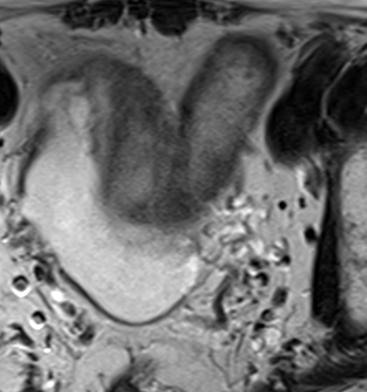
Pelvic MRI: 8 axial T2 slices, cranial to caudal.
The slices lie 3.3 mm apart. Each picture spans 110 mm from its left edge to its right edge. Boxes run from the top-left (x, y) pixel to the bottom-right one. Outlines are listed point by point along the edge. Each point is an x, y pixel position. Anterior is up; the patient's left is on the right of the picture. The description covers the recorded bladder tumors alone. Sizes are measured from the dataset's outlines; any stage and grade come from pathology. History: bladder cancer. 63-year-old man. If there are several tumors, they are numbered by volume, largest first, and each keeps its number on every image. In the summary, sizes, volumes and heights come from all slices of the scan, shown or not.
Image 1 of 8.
The slice passes just above the recorded tumor.
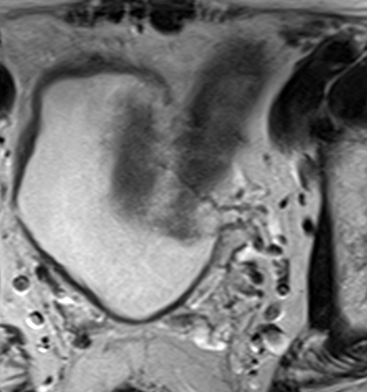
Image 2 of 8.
There is a mass, 1.9 x 1.6 cm on this image. Its largest section is on another slice. Position: mass box (146, 192) to (202, 245).
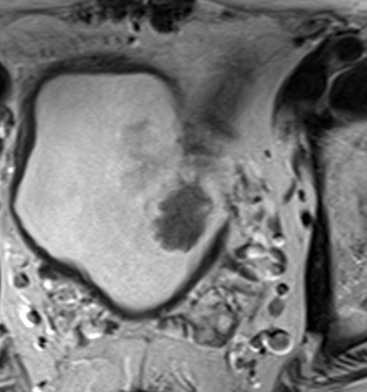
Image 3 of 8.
A mass is seen; it measures 2.5 x 1.6 cm on this slice. Position: mass box (150, 171) to (212, 254).
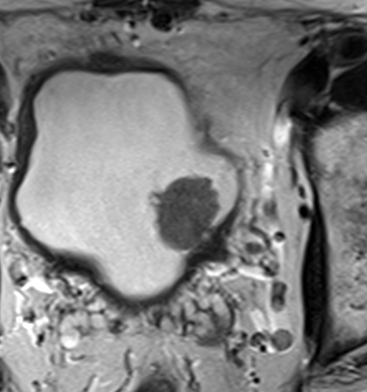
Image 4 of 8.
A mass measures 2.6 x 2.2 cm in this plane. Position: mass box (148, 175) to (218, 252).
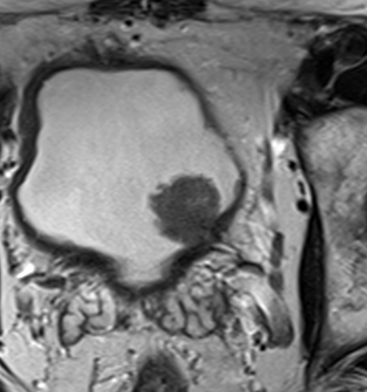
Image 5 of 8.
A mass measures 2.4 x 2.3 cm in this plane. Position: mass box (146, 173) to (218, 245).
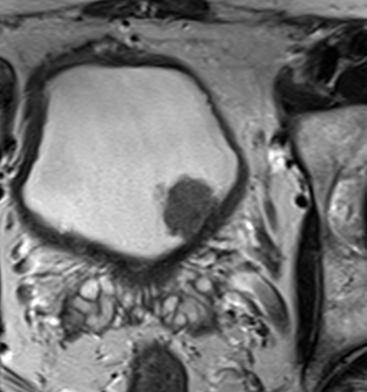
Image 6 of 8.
A mass is seen; it measures 2.1 x 2.0 cm on this slice. Position: mass box (150, 171) to (218, 241).
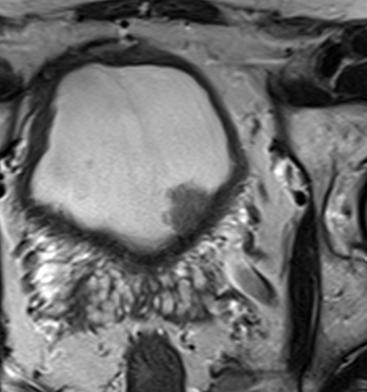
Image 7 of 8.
A mass measures 1.9 x 1.5 cm in this plane. It is larger on other slices. Position: mass box (159, 182) to (214, 235).
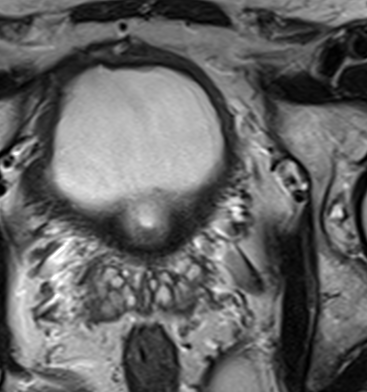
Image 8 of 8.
The slice passes just below the recorded tumor.
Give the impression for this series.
There is one recorded bladder tumor. The tumor: 2.4 x 2.3 x 2.0 cm, about 5 mL; largest cross-section at or near image 5. Recorded pathology: non-muscle-invasive, T1.